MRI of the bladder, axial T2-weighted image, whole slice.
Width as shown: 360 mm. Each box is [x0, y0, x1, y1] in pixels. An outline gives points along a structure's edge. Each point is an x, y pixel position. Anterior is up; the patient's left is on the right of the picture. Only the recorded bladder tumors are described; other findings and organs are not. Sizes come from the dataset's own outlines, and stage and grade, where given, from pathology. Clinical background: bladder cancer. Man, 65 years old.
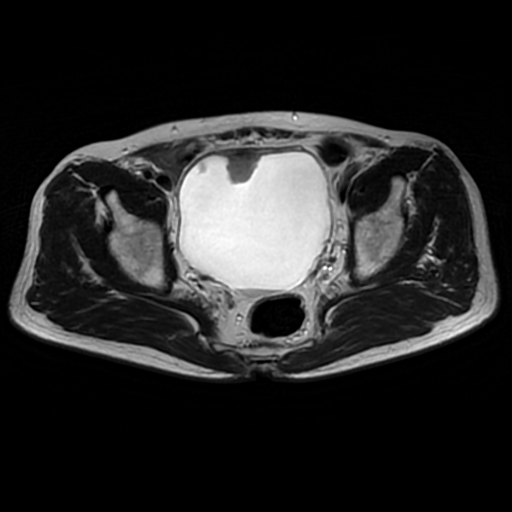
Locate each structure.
The mass lies at outline 265,151 266,151 263,152 257,158 256,165 249,174 250,177 243,181 238,181 236,183 234,183 228,174 227,170 228,158 227,156 235,154 239,158 245,159 246,158 244,155 245,152 260,153.
A mass is seen; it measures 3.2 x 2.2 cm on this slice.
Pathology: muscle-invasive bladder cancer, pT2, low grade.